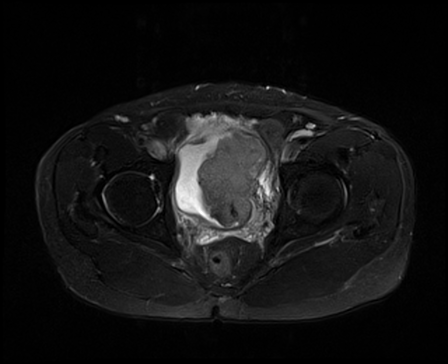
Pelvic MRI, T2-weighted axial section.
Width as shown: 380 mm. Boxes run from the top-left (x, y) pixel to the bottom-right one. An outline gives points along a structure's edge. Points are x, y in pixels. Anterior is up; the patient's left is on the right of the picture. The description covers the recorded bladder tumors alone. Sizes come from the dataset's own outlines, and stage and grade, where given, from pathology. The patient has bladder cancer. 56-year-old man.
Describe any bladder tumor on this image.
There is a bladder tumor, 86 x 61 mm on this image.
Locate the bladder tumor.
Box (196, 127) to (269, 227).
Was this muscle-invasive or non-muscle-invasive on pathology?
Pathology recorded a high-grade, muscle-invasive tumor (pT2).